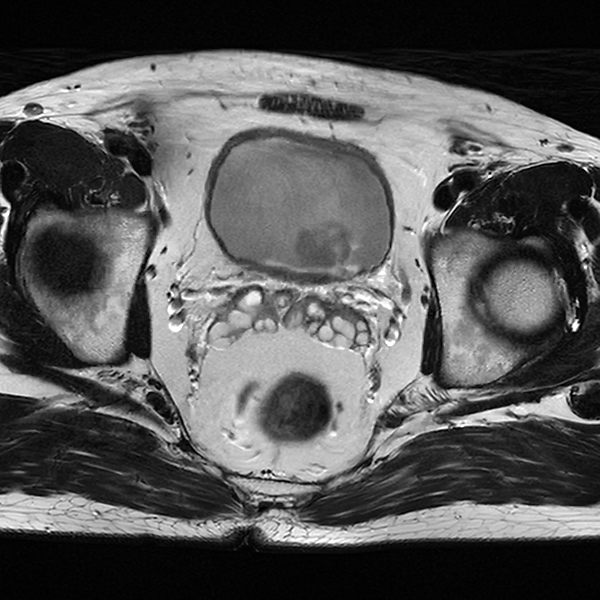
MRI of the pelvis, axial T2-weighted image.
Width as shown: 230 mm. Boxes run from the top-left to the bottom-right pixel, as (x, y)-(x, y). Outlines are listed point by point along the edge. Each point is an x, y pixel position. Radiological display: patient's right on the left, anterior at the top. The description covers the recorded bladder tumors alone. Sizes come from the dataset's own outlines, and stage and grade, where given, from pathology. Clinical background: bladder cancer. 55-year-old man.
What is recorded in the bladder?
A mass is seen; it measures 2.4 x 2.1 cm on this slice.
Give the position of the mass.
Outline (327, 220) (348, 229) (350, 252) (346, 261) (333, 267) (301, 268) (292, 253) (295, 237) (302, 227).
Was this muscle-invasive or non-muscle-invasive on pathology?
Pathology: non-muscle-invasive bladder cancer, pTa, high grade.